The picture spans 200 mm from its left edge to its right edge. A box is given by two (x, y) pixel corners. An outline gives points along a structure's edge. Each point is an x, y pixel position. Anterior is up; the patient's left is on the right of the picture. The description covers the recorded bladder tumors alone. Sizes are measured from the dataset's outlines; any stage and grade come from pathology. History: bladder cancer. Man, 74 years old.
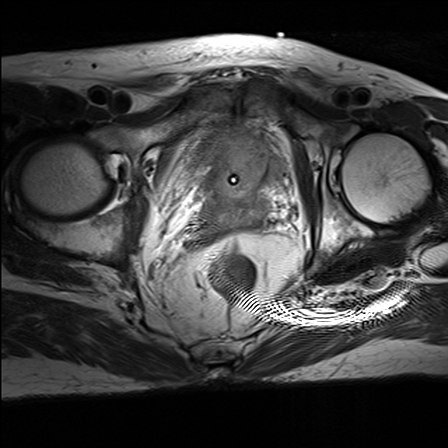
MRI of the pelvis, T2-weighted axial section, whole slice.
Findings: There is a bladder tumor, 34 x 19 mm on this image.
Structures:
- Bladder tumor: box (221, 134)-(289, 184)
Pathology: muscle-invasive bladder cancer, pT4, high grade.